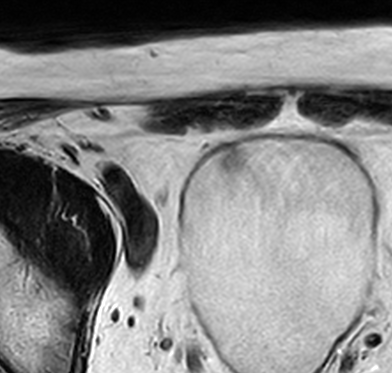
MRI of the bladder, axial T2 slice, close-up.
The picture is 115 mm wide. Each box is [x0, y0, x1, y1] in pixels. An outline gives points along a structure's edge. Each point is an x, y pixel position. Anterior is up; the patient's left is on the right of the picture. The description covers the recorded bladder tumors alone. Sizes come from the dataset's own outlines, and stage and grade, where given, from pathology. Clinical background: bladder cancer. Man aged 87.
A mass measures 1.0 x 0.7 cm in this plane.
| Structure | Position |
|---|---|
| mass | box [221, 145, 250, 174] |
Pathology: non-muscle-invasive bladder cancer, pTa, low grade.